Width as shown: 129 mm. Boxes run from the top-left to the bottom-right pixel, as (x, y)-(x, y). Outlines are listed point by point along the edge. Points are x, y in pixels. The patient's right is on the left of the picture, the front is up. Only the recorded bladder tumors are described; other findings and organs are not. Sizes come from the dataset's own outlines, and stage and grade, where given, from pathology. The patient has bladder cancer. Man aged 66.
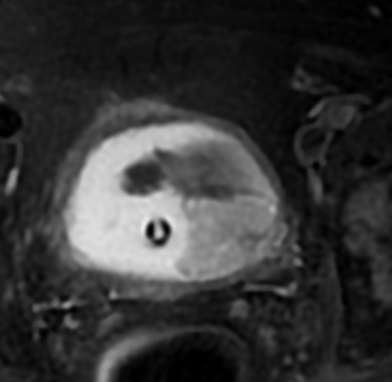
MRI of the bladder, T2-weighted axial section, magnified view.
Findings: A mass is seen to the patient's left of the midline; it measures 4.0 x 3.1 cm on this slice.
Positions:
- Mass: outline (206, 193) (270, 200) (272, 219) (283, 223) (279, 247) (253, 266) (230, 275) (178, 275) (176, 255) (185, 210) (193, 198)
Pathology result: pT1, invading subepithelial connective tissue; low grade.